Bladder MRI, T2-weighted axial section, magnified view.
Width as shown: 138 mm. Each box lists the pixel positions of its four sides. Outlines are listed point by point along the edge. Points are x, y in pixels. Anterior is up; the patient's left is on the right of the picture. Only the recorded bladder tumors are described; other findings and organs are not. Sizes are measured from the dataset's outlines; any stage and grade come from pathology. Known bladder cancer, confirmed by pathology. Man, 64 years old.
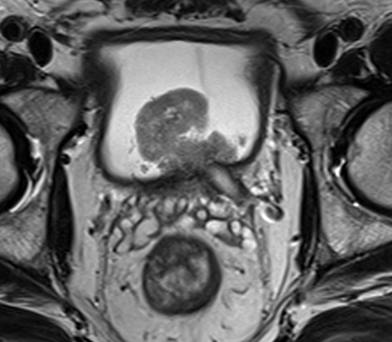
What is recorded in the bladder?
A tumor is seen; it measures 42 x 37 mm on this slice.
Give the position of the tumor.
Box left=128, top=87, right=245, bottom=187.
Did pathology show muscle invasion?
Pathology recorded a high-grade, non-muscle-invasive tumor (pTa).